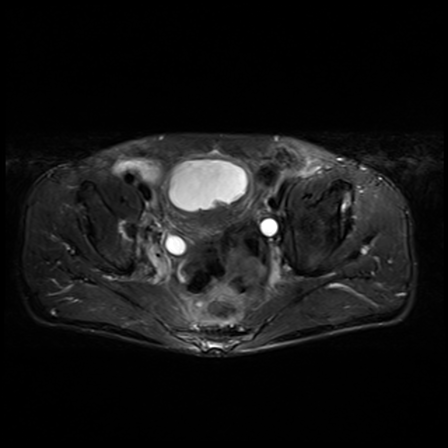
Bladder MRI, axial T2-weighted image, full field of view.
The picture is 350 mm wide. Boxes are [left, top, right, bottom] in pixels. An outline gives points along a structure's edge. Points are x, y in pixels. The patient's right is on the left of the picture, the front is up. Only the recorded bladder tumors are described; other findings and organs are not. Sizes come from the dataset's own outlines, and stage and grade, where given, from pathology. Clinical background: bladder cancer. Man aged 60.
A bladder tumor measures 69 x 32 mm in this plane. It is larger on other slices.
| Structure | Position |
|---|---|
| bladder tumor | outline 248,191 249,198 244,213 235,221 213,234 192,234 177,230 170,221 164,207 167,202 171,206 178,206 181,210 196,212 200,209 207,209 214,199 221,199 224,203 227,203 228,200 237,198 240,193 |